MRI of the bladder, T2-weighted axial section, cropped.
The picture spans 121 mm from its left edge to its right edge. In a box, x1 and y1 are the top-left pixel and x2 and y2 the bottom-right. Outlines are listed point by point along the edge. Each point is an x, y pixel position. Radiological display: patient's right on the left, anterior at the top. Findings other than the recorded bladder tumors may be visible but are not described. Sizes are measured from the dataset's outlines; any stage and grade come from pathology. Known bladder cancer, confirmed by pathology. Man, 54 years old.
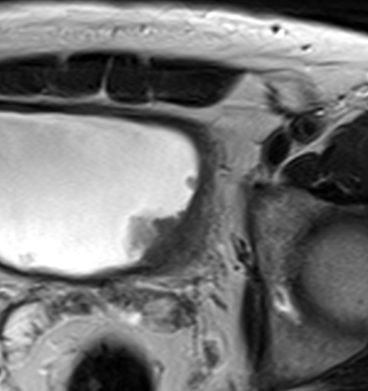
Bladder mass: box x1=125 y1=206 x2=195 y2=263.
There is a bladder mass on the patient's left, 27 x 20 mm on this image.
On pathology this was muscle-invasive (T2, invading muscle) and high grade.